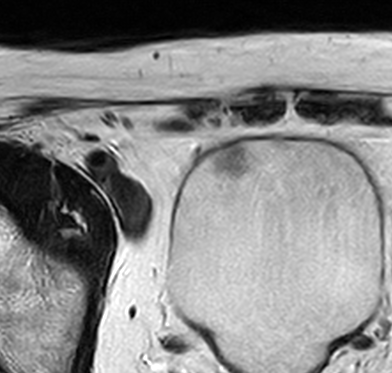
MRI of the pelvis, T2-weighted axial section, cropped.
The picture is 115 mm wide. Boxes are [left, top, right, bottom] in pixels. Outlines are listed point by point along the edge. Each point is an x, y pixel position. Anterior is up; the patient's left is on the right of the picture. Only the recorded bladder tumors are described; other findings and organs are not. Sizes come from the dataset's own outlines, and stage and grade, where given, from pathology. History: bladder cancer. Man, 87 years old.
Findings: A tumor is seen; it measures 1.2 x 1.0 cm on this slice.
Positions:
- Tumor: box [211, 143, 249, 180]
Pathology: non-muscle-invasive bladder cancer, pTa, low grade.